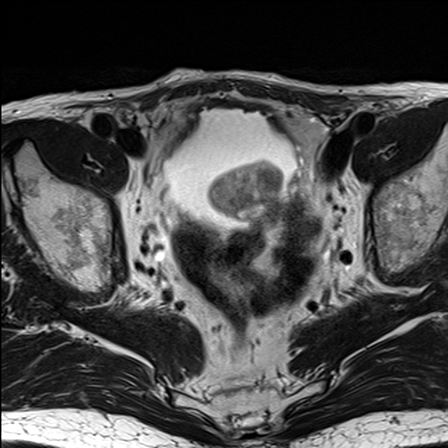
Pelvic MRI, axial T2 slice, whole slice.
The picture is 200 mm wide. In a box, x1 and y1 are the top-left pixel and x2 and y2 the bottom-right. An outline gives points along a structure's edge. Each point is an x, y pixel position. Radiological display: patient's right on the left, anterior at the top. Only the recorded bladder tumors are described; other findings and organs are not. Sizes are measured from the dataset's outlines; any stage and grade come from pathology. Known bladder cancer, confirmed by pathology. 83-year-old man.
Findings: There is a tumor, 20 x 9 mm on this image.
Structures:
- Tumor: box x1=248 y1=197 x2=282 y2=233
Recorded pathology: non-muscle-invasive, Ta.